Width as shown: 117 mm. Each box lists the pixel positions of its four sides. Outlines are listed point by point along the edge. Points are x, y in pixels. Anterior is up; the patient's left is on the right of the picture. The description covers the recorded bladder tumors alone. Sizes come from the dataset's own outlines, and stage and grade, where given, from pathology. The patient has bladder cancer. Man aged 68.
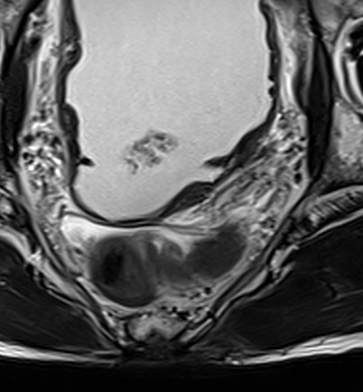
Bladder MRI, axial T2 slice, magnified view.
Findings: There is a bladder mass, 22 x 13 mm on this image.
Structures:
- Bladder mass: box left=120, top=129, right=181, bottom=175
Recorded pathology: non-muscle-invasive, Ta.